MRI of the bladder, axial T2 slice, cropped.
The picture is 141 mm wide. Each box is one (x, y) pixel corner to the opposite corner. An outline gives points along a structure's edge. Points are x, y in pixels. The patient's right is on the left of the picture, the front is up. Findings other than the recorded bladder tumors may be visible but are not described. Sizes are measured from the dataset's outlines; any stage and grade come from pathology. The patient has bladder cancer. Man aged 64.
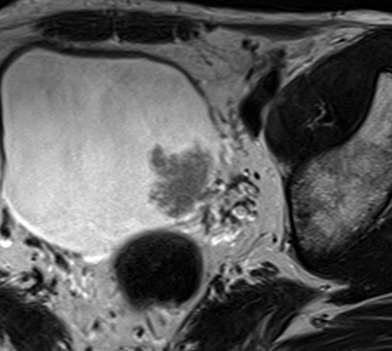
Findings: A bladder mass is seen to the patient's left of the midline; it measures 3.2 x 2.7 cm on this slice.
Positions:
- Bladder mass: outline 195,134 212,155 209,186 190,211 165,216 150,205 152,172 143,157 150,141 160,141 174,150
Pathology: non-muscle-invasive bladder cancer, pTa, low grade.